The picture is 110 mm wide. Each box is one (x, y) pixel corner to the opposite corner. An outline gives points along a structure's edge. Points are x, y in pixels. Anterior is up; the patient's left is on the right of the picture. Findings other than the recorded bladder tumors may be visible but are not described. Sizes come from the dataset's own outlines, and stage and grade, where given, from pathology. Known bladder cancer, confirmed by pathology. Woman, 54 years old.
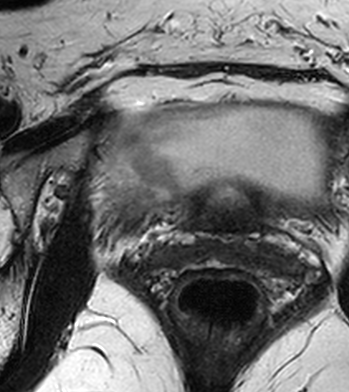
MRI of the bladder, axial T2 slice, close-up.
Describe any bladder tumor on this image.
A tumor is seen on the patient's right; it measures 3.1 x 2.9 cm on this slice.
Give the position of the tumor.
Outline 138,126 149,133 152,147 174,162 179,199 162,207 108,217 103,195 109,166 103,144 114,133.
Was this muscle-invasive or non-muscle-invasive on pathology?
Pathology recorded a high-grade, muscle-invasive tumor (pT2).